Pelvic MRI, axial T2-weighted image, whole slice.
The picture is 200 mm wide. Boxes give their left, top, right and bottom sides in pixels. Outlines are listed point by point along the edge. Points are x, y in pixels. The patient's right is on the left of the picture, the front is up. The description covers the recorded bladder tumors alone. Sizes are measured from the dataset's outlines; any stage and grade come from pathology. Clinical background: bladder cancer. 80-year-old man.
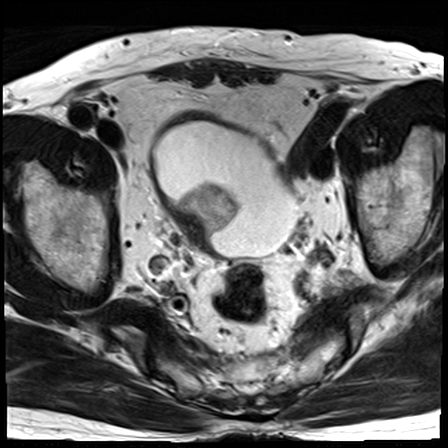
Findings: There is a tumor, 2.8 x 2.6 cm on this image.
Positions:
- Tumor: outline (207, 181) (226, 191) (237, 203) (237, 209) (224, 226) (205, 238) (203, 224) (198, 217) (193, 213) (182, 213) (177, 203) (193, 186)
Recorded pathology: muscle-invasive, T2.